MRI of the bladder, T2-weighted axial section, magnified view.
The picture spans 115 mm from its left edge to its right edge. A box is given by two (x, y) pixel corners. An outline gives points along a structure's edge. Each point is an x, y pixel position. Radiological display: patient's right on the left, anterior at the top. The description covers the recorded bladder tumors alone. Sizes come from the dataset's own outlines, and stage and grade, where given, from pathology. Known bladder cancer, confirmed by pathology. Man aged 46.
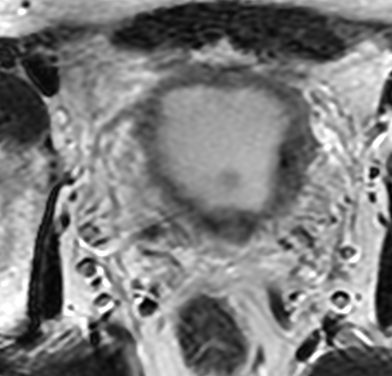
There is a tumor to the patient's left of the midline, 2.6 x 1.0 cm on this image.
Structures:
- Tumor: box (260, 128)-(305, 208)
Pathology: muscle-invasive bladder cancer, pT4, high grade.